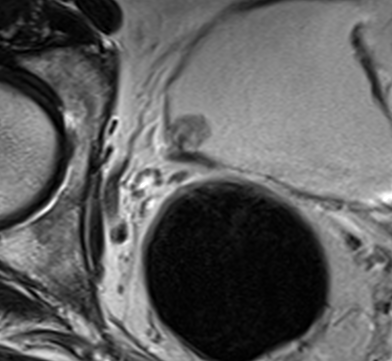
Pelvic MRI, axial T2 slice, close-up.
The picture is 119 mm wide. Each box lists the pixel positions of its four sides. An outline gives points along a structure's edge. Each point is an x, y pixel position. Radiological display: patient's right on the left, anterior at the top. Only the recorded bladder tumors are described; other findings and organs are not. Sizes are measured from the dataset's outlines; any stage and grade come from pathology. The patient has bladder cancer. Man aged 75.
There is a tumor to the patient's right of the midline, 1.4 x 1.3 cm on this image.
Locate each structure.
The tumor lies at outline (198, 113) (206, 116) (210, 134) (191, 152) (181, 152) (171, 142) (169, 126) (179, 116).
Pathology recorded a high-grade, non-muscle-invasive tumor (pTa).